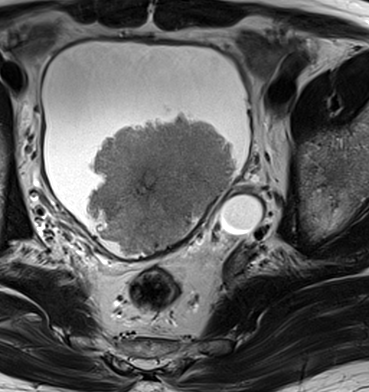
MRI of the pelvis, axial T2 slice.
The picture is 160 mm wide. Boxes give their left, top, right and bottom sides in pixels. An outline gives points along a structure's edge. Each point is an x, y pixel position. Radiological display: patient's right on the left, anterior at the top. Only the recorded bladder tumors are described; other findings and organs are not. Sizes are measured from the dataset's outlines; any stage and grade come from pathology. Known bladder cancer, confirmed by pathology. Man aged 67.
There is a mass, 7.1 x 5.7 cm on this image.
The mass occupies box left=85, top=112, right=237, bottom=256.
Pathology: muscle-invasive bladder cancer, pT4, low grade.